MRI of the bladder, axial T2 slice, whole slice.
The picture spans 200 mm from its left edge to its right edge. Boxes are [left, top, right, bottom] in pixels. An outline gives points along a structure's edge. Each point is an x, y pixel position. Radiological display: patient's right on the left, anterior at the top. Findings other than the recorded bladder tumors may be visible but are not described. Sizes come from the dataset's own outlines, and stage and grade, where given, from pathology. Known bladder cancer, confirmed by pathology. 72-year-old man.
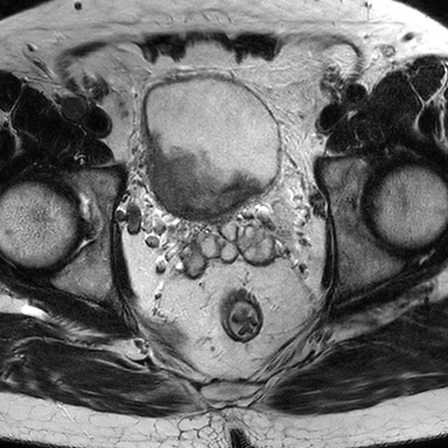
A bladder tumor measures 56 x 32 mm in this plane.
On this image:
- Bladder tumor: outline 154,132 166,153 172,146 207,153 218,169 247,170 264,188 204,218 175,216 160,204 151,182 148,145
Recorded pathology: muscle-invasive, T4.